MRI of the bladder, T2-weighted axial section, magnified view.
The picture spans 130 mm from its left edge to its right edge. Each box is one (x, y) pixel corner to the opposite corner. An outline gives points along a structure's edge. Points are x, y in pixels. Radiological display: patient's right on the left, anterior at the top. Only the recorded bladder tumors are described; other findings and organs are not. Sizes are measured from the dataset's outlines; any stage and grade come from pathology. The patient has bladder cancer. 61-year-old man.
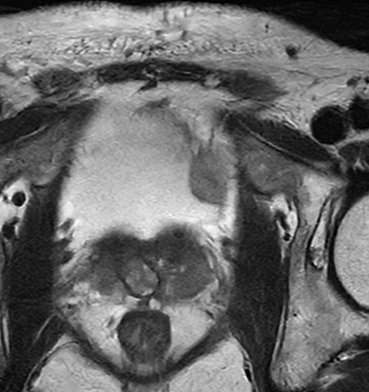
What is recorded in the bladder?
A mass is seen to the patient's left of the midline; it measures 22 x 15 mm on this slice. Its largest section is on another slice.
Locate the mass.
Box (188, 147) to (226, 205).